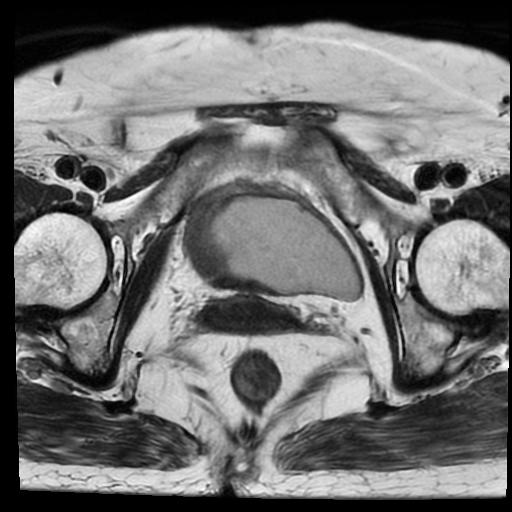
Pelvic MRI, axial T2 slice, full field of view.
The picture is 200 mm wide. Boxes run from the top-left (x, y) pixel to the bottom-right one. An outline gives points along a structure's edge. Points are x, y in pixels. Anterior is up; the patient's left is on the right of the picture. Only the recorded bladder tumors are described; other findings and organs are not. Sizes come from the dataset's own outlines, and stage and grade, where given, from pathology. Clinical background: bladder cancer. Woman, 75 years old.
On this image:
- Mass: outline 209,192 230,194 230,204 212,229 212,238 219,257 230,271 227,278 221,282 206,279 194,268 188,258 189,218 202,196
A mass is seen on the patient's right; it measures 3.6 x 2.0 cm on this slice. It is larger on other slices.